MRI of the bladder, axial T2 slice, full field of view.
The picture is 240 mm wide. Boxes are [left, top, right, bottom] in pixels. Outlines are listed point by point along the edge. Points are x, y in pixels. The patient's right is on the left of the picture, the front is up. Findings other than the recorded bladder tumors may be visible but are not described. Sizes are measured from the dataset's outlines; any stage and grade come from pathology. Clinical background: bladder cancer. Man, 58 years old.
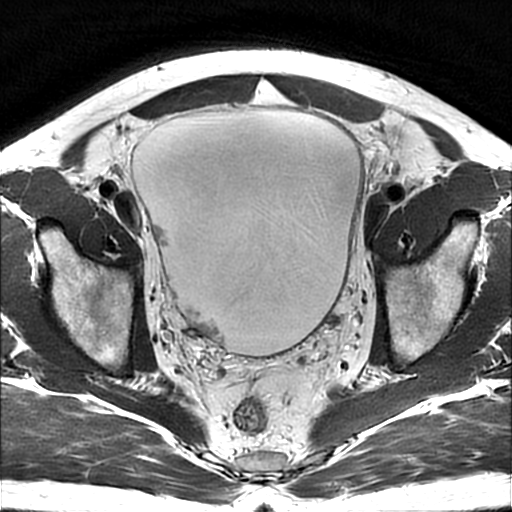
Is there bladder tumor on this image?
Two tumor areas are recorded; sizes are in this plane. Area 1: 26 x 9 mm on the patient's right, above its largest section. Area 2: 12 x 6 mm to the patient's right of the midline.
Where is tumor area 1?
Outline 185,307 193,308 203,318 215,321 222,333 224,344 217,344 201,329 194,327 190,317 184,311.
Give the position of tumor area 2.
Box [153, 225, 167, 246].